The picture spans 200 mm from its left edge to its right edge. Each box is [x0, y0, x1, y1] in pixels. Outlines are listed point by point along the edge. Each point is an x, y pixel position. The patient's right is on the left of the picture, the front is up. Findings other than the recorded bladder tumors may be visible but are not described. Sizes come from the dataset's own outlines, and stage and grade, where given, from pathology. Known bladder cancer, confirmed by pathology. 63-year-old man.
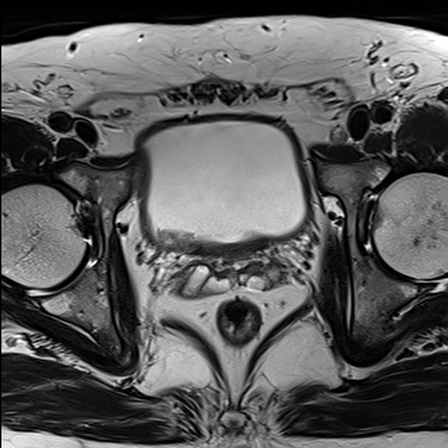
Bladder MRI, T2-weighted axial section, whole slice.
A bladder mass to the patient's right of the midline measures 17 x 8 mm in this plane.
The bladder mass occupies outline 157,227 160,227 161,231 164,228 178,228 185,233 191,233 192,238 186,238 182,242 161,241 160,238 157,238.
Pathology: non-muscle-invasive bladder cancer, pTa, high grade.